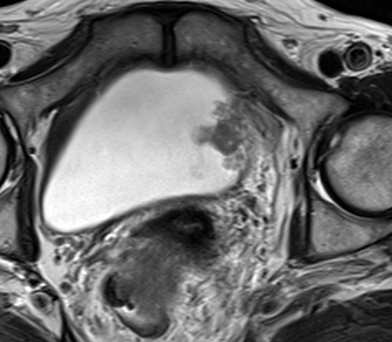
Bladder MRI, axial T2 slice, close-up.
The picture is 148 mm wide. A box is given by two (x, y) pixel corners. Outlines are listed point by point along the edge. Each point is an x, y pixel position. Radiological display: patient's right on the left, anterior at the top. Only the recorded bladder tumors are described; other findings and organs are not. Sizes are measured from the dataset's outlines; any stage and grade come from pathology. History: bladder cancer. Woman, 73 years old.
There is a tumor on the patient's left, 3.0 x 2.4 cm on this image.
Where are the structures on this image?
Tumor: outline (231, 97) (236, 97) (243, 105) (243, 115) (238, 122) (241, 130) (238, 146) (246, 150) (246, 165) (243, 170) (221, 170) (224, 156) (210, 143) (208, 146) (206, 141) (193, 143) (191, 140) (191, 127) (195, 123) (211, 125) (216, 120) (213, 115) (213, 98) (221, 102).
Pathology result: pTa, non-invasive papillary carcinoma; high grade.